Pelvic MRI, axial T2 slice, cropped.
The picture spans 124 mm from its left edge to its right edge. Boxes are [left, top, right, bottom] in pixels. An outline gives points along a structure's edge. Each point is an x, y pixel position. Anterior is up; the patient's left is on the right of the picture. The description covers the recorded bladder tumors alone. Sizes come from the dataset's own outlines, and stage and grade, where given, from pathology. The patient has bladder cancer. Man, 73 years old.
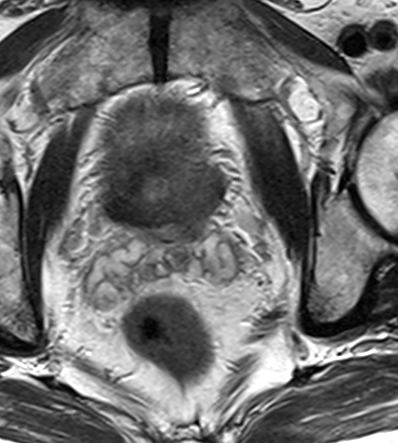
Findings: There is a bladder mass, 3.1 x 2.3 cm on this image. Its largest section is on another slice.
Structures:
- Bladder mass: box [132, 163, 229, 241]